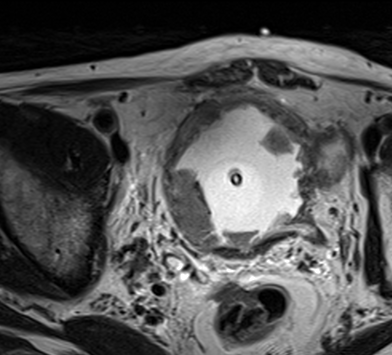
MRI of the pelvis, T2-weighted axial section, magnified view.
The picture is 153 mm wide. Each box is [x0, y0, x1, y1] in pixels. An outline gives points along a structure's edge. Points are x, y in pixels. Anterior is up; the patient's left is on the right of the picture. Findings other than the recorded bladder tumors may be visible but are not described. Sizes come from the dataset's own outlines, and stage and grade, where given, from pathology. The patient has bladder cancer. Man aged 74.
Structures:
- Tumor area 1: outline 184,168 192,168 197,173 198,189 205,198 218,238 221,242 230,240 221,235 224,229 242,235 256,230 258,235 251,238 261,240 258,246 246,254 237,250 203,251 182,237 168,203 166,178 168,173
- Tumor area 2: outline 272,127 282,130 290,147 286,154 269,152 261,146 261,139
- Tumor area 3: outline 280,213 288,213 290,214 288,221 283,226 261,237 261,234 267,226
Three tumor areas are recorded; sizes are in this plane. Area 1: 46 x 25 mm. Area 2: 13 x 11 mm. Area 3: 15 x 5 mm.
Each is recorded as non-muscle-invasive (pT1), high grade.